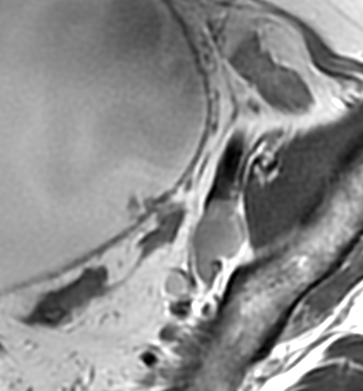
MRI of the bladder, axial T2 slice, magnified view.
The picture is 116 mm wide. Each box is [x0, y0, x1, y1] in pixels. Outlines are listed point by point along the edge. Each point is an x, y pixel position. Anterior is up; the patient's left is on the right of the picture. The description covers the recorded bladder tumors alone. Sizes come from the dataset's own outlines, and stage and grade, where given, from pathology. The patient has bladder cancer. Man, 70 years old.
Two tumor areas are recorded; sizes are in this plane. Area 1: 6 x 4 mm to the patient's left of the midline, largest section on another slice. Area 2: 4 x 4 mm to the patient's left of the midline.
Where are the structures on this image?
Tumor area 1: box [128, 197, 140, 213].
Tumor area 2 occupies box [141, 199, 154, 209].